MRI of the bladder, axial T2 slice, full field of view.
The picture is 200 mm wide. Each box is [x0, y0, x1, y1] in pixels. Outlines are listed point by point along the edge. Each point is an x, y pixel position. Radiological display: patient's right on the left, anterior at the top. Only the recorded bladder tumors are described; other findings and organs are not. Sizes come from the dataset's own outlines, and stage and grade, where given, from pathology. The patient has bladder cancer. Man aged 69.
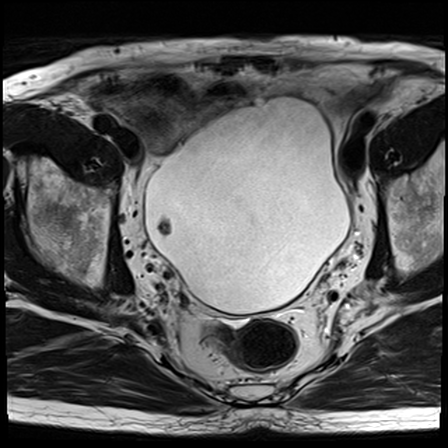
Findings: A bladder mass to the patient's right of the midline measures 10 x 7 mm in this plane. Its largest section is on another slice.
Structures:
- Bladder mass: box [157, 217, 171, 236]